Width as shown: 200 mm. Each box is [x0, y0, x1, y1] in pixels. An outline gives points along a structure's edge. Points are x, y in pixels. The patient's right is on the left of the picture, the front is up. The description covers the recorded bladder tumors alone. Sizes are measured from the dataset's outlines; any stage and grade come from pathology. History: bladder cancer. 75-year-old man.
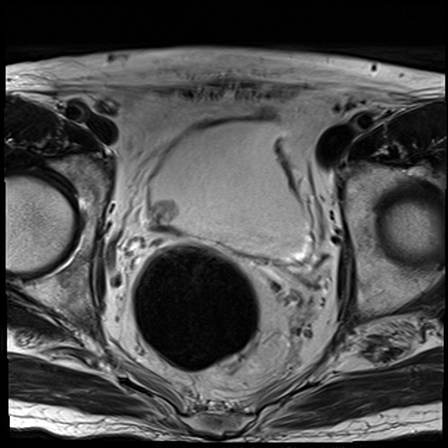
Bladder MRI, T2-weighted axial section, whole slice.
There is a tumor on the patient's right, 14 x 13 mm on this image.
The tumor lies at outline 170,199 175,200 178,213 165,226 158,226 151,219 150,207 157,200.
Pathology result: pTa, non-invasive papillary carcinoma; high grade.